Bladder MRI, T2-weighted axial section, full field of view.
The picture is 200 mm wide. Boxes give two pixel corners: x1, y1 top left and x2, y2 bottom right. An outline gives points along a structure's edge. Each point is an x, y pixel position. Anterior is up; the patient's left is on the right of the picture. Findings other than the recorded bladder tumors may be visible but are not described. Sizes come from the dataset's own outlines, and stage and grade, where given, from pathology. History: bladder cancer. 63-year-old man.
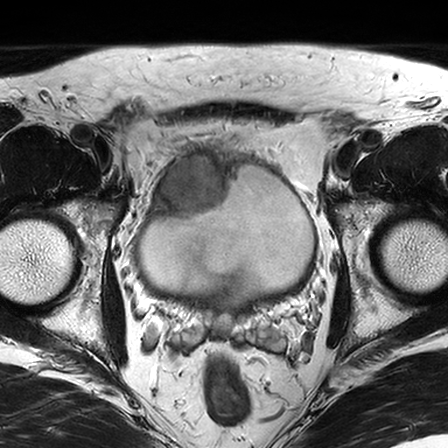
A mass is seen; it measures 55 x 30 mm on this slice.
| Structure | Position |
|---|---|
| mass | outline 196,144 245,153 250,159 239,165 225,196 202,215 187,217 161,214 145,218 151,194 174,158 183,148 |
Recorded pathology: muscle-invasive, T3.